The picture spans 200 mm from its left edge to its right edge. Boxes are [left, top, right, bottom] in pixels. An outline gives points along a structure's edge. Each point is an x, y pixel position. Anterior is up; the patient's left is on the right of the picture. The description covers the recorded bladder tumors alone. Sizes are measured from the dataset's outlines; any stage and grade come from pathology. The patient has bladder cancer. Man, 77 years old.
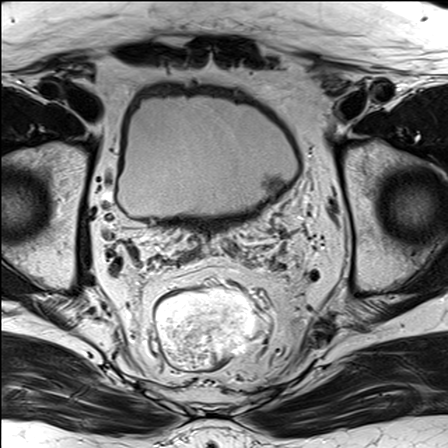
Bladder MRI, axial T2 slice, full field of view.
A bladder tumor is seen to the patient's left of the midline; it measures 13 x 12 mm on this slice.
[{"name": "bladder tumor", "at": "outline 263,172 268,172 269,175 280,172 286,178 286,182 275,195 268,195 261,188 259,185 263,179"}]
Pathology: non-muscle-invasive bladder cancer, pTa, low grade.